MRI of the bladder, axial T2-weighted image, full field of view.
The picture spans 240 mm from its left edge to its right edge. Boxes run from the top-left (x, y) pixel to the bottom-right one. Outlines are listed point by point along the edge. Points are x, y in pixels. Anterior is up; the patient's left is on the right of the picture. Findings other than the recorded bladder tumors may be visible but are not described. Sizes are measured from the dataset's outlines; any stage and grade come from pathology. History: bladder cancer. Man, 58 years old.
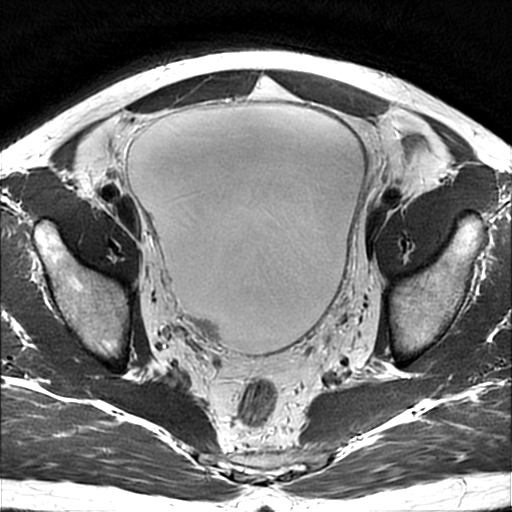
Findings: There is a bladder mass to the patient's right of the midline, 21 x 7 mm on this image. This slice lies above its largest section.
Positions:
- Bladder mass: outline 185,315 199,317 217,325 221,332 221,340 214,341 211,339 195,322 186,318